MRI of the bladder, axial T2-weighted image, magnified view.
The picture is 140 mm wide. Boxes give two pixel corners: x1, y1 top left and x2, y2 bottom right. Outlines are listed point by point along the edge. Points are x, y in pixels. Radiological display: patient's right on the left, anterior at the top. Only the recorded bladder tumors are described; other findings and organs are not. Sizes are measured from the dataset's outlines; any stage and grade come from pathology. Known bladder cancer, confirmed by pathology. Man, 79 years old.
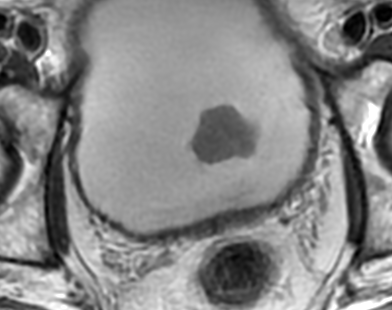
There is a mass, 2.7 x 2.6 cm on this image.
The mass occupies box x1=188 y1=102 x2=254 y2=172.
Pathology: muscle-invasive bladder cancer, pT2, high grade.